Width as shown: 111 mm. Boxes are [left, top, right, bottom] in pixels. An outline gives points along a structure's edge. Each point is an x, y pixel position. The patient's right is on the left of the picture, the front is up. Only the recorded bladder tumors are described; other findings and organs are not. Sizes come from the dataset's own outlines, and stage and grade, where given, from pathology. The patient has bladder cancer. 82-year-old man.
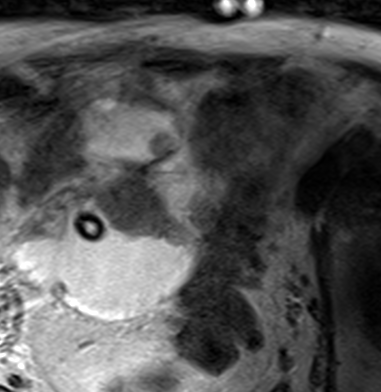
MRI of the pelvis, axial T2-weighted image, cropped.
Tumor area 1: outline 112,159 146,163 142,170 153,193 170,217 193,238 193,243 178,245 166,241 159,234 133,236 114,228 110,217 97,204 99,187 121,172.
Tumor area 2 is seen at box [150, 133, 177, 158].
There are two recorded tumor areas on this image, sized in this plane. Area 1: 35 x 20 mm. Area 2: 9 x 8 mm.
Recorded pathology: muscle-invasive, T2.